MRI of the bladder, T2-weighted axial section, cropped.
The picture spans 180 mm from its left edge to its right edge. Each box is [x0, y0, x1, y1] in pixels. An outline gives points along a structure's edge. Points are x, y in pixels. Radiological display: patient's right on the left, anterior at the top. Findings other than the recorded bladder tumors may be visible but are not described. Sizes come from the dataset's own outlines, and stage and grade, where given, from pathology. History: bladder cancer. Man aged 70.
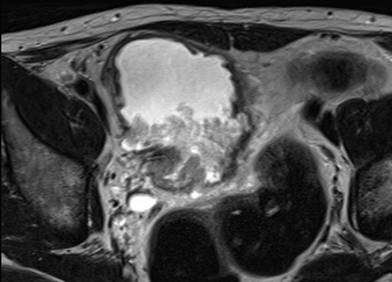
A bladder mass is seen; it measures 59 x 40 mm on this slice.
Bladder mass: outline 184,99 194,120 227,107 230,120 243,112 249,128 228,151 231,162 217,181 203,182 203,170 179,188 162,188 160,165 179,151 165,143 132,150 124,137 136,112 151,122.
On pathology this was non-muscle-invasive (Ta, non-invasive papillary carcinoma) and high grade.